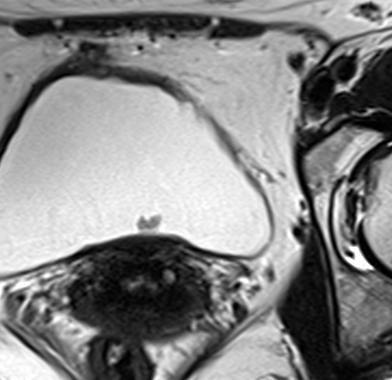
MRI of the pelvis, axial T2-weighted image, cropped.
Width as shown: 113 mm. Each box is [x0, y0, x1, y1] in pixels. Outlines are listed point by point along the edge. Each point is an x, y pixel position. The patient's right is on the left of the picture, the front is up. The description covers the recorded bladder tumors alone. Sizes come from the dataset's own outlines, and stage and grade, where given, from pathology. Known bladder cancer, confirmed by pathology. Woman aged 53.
The tumor occupies box [136, 214, 161, 233].
There is a tumor, 9 x 7 mm on this image.
Recorded pathology: non-muscle-invasive, Ta.